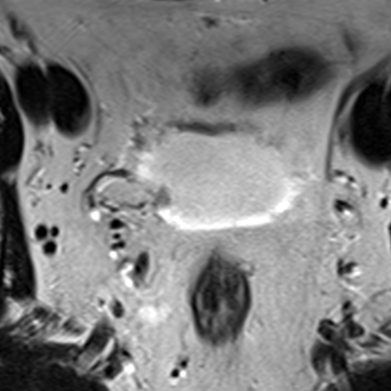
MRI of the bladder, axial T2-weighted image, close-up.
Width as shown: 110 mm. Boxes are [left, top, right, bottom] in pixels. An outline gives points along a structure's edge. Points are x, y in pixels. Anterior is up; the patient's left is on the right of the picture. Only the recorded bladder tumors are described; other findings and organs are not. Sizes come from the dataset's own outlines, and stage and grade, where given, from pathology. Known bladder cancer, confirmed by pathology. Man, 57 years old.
The bladder mass occupies box [147, 185, 171, 208].
There is a bladder mass to the patient's right of the midline, 7 x 7 mm on this image. Its largest section is on another slice.